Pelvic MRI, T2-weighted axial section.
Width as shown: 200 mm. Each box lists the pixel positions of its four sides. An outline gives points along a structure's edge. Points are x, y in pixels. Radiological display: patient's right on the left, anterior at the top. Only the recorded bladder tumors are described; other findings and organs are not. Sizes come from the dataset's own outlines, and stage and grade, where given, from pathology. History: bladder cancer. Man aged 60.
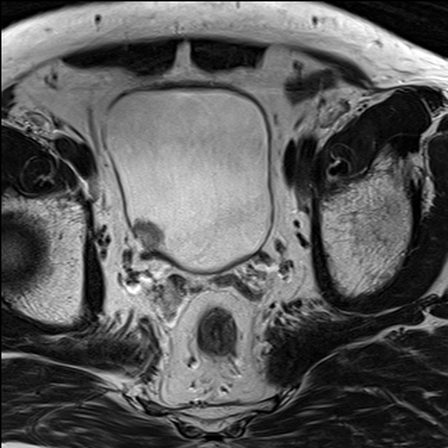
A mass is seen on the patient's right; it measures 19 x 12 mm on this slice.
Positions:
- Mass: outline (135, 216) (151, 220) (163, 227) (164, 245) (160, 249) (150, 249) (139, 237) (133, 227)
Recorded pathology: non-muscle-invasive, Ta.